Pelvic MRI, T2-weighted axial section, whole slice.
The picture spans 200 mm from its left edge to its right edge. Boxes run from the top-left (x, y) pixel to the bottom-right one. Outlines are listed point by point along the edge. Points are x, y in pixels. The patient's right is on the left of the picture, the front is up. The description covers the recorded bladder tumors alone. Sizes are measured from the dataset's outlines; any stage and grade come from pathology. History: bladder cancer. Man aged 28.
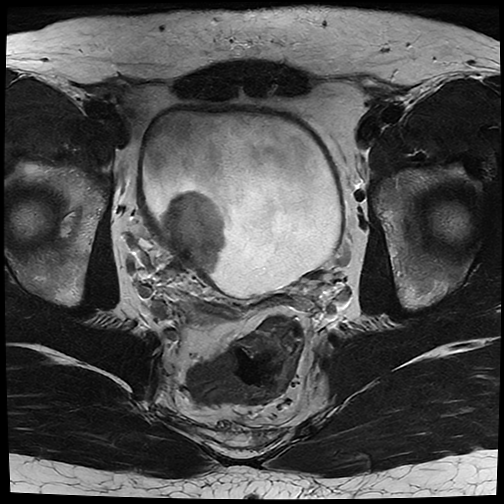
A tumor is seen on the patient's right; it measures 35 x 26 mm on this slice.
[{"name": "tumor", "at": "box (161, 188) to (228, 274)"}]
Pathology: muscle-invasive bladder cancer, pT2, high grade.